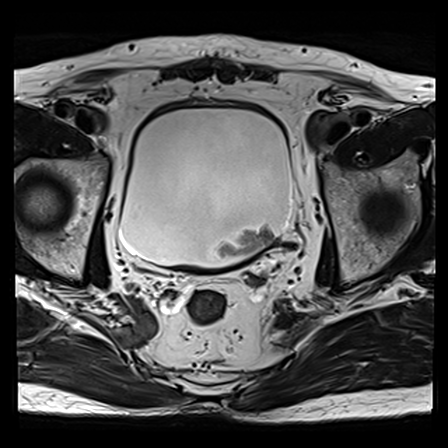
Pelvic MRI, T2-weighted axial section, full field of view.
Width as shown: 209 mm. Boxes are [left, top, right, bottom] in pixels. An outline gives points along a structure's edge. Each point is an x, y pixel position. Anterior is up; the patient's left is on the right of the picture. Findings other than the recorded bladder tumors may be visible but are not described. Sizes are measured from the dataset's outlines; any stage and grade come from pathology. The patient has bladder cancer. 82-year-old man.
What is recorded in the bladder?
A bladder mass measures 30 x 13 mm in this plane.
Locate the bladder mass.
Outline 263,221 268,223 269,228 275,234 263,247 240,256 228,256 226,259 216,258 216,248 221,240 228,240 234,247 240,248 241,247 235,241 235,235 241,231 241,228 252,227 258,231.
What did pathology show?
Pathology result: pTa, non-invasive papillary carcinoma; low grade.